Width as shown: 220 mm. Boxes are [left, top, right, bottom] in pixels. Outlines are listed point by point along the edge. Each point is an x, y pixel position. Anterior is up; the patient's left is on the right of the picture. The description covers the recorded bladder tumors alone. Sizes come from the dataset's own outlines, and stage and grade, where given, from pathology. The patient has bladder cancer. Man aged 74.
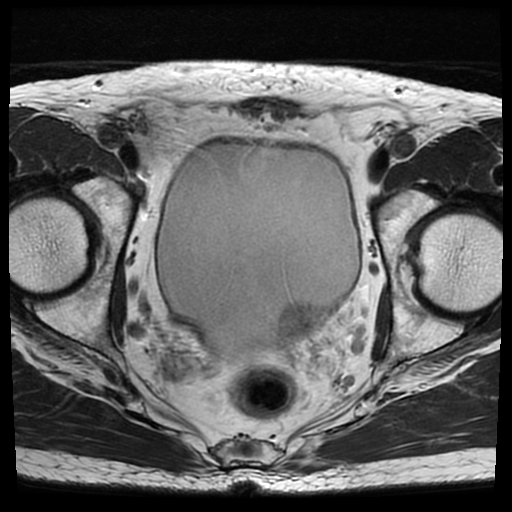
Bladder MRI, axial T2-weighted image.
A bladder mass on the patient's left measures 27 x 16 mm in this plane.
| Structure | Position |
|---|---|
| bladder mass | outline 293,302 308,303 328,308 309,335 288,338 285,342 278,344 277,320 279,313 284,307 |
On pathology this was muscle-invasive (T2, invading muscle) and high grade.